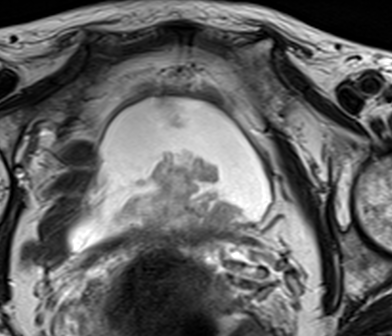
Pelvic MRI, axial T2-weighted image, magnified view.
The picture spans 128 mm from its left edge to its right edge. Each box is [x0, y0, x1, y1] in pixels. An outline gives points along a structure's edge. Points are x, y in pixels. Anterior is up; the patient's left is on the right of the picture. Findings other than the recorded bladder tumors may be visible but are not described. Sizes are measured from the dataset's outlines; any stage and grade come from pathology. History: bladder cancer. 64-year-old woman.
A mass is seen; it measures 46 x 28 mm on this slice.
The mass occupies outline 182,148 203,155 220,171 218,180 199,182 197,193 214,192 211,207 220,199 243,207 251,222 188,230 111,226 117,207 130,195 159,186 134,184 136,180 153,169 165,150.
On pathology this was non-muscle-invasive (Ta, non-invasive papillary carcinoma) and low grade.